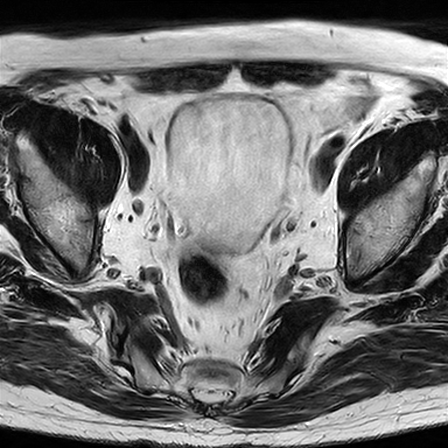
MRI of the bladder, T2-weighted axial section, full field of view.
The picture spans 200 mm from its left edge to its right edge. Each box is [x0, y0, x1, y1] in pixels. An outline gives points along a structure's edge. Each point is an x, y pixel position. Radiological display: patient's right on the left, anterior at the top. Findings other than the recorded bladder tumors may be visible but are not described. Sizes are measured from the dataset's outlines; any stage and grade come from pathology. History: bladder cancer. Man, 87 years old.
A mass is seen; it measures 7 x 6 mm on this slice. Its largest section is on another slice.
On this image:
- Mass: box [191, 103, 202, 117]